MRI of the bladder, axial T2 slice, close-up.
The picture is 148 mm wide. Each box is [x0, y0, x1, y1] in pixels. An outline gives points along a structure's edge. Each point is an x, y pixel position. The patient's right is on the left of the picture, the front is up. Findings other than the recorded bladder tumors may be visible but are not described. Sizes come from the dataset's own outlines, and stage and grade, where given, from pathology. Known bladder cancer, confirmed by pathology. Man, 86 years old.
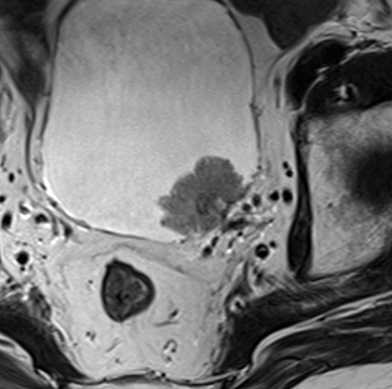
There is a bladder mass to the patient's left of the midline, 3.8 x 2.6 cm on this image.
The bladder mass lies at outline 204,155 226,157 242,173 239,197 202,235 184,235 160,226 159,193 168,190 180,171 191,171 195,160.
Pathology recorded a high-grade, non-muscle-invasive tumor (pT1).